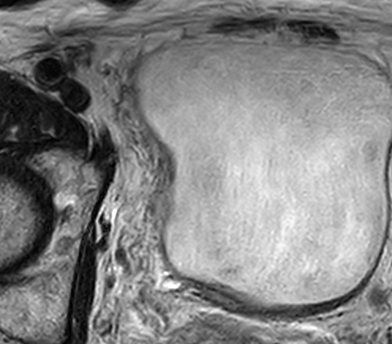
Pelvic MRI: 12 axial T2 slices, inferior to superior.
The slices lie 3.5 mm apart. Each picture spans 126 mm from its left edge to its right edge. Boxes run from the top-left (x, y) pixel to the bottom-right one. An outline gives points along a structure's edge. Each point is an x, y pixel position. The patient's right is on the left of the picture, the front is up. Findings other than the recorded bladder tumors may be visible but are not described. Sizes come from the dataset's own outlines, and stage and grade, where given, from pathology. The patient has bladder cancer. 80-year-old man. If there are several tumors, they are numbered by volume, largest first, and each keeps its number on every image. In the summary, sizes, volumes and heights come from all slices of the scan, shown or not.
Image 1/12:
This image lies below the recorded tumor.
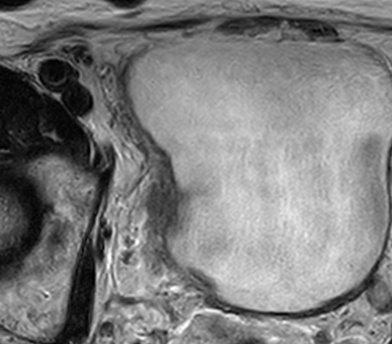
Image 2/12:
A tumor is seen on the patient's right; it measures 2.7 x 1.2 cm on this slice. This slice lies below its largest section. Position: tumor box (141, 153) to (179, 234).
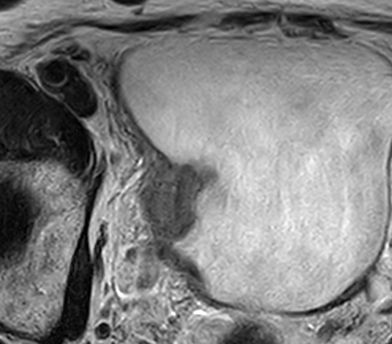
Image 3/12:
A tumor is seen on the patient's right; it measures 3.2 x 2.3 cm on this slice. Position: tumor box (139, 153) to (209, 250).
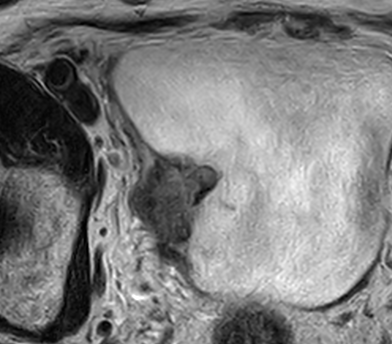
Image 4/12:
A tumor to the patient's right of the midline measures 3.3 x 3.0 cm in this plane. Position: tumor box (126, 150) to (220, 247).
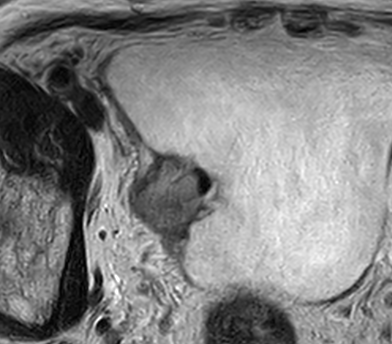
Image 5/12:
There is a tumor to the patient's right of the midline, 3.6 x 2.9 cm on this image. Position: tumor box (126, 152) to (214, 260).
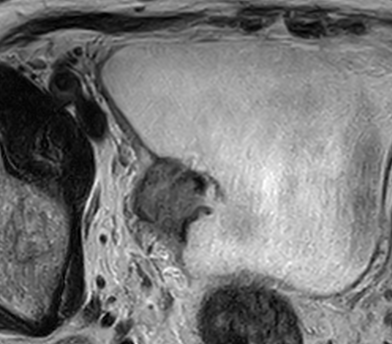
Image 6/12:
A tumor is seen on the patient's right; it measures 3.4 x 2.6 cm on this slice. Position: tumor box (130, 155) to (209, 258).
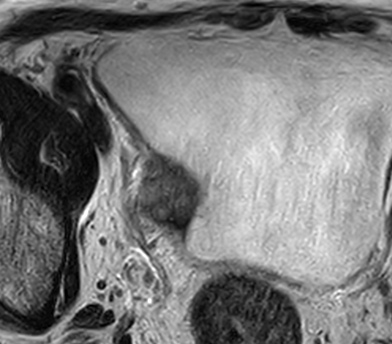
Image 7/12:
A tumor is seen on the patient's right; it measures 2.9 x 2.2 cm on this slice. Position: tumor box (133, 152) to (200, 234).
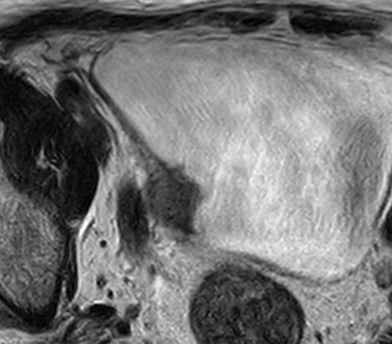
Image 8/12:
There is a tumor on the patient's right, 3.0 x 1.8 cm on this image. Position: tumor box (145, 156) to (204, 242).
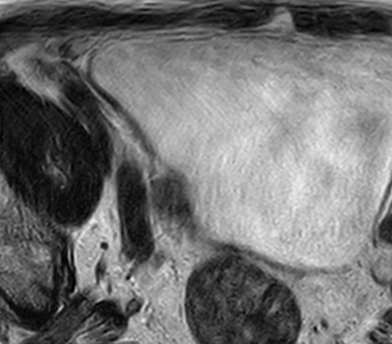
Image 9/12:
A tumor is seen to the patient's right of the midline; it measures 2.6 x 1.4 cm on this slice. This slice lies above its largest section. Position: tumor box (149, 160) to (195, 234).
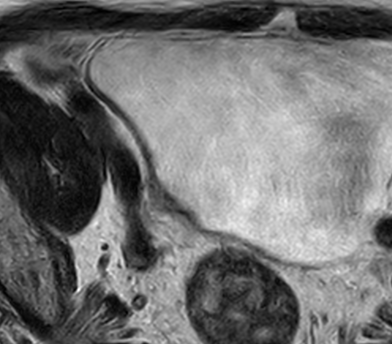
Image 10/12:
A tumor to the patient's right of the midline measures 1.8 x 1.0 cm in this plane. Its largest section is on another slice. Position: tumor outline 152,168 157,179 185,209 185,212 176,209 149,207 147,179.
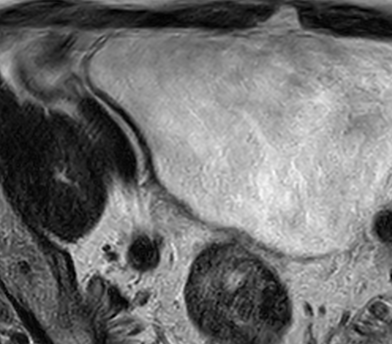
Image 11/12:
A tumor on the patient's right measures 1.4 x 0.5 cm in this plane. This slice lies above its largest section. Position: tumor outline 147,177 155,179 172,191 180,204 166,203 147,190 144,185.
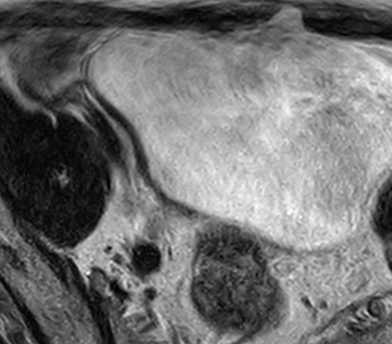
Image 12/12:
This image lies above the recorded tumor.
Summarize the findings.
- There is one recorded bladder tumor.
- The tumor: 3.6 x 2.9 x 3.5 cm to the patient's right of the midline, about 13 mL; largest cross-section at or near image 5.
- Recorded pathology: muscle-invasive, T3.